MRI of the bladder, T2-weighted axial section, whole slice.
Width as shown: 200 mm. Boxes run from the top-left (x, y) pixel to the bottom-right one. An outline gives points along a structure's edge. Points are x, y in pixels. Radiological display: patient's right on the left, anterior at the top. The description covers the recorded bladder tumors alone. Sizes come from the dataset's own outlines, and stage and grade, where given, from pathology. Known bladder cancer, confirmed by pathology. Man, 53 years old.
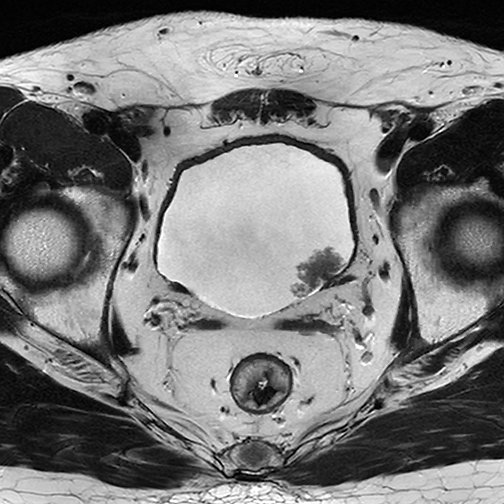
Findings: A bladder mass to the patient's left of the midline measures 2.6 x 1.4 cm in this plane.
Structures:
- Bladder mass: outline 324,246 331,247 340,253 345,258 345,262 331,276 320,277 308,293 295,297 289,287 294,284 298,285 302,281 297,275 297,266 314,250
Pathology recorded a low-grade, non-muscle-invasive tumor (pTa).